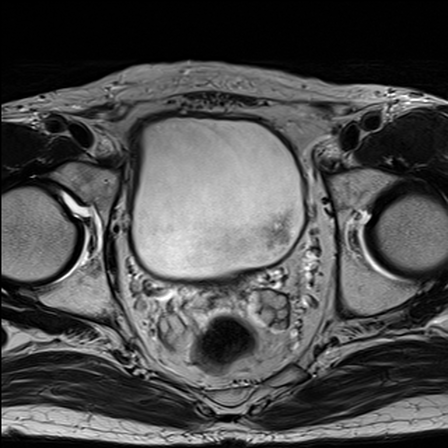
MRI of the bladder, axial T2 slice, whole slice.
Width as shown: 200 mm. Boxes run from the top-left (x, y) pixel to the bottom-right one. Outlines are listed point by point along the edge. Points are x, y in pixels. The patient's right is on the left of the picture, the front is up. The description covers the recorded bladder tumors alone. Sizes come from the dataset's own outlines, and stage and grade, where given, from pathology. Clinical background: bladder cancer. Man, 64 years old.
A tumor to the patient's left of the midline measures 22 x 16 mm in this plane. It is larger on other slices.
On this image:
- Tumor: outline 287,206 291,207 293,238 286,247 283,244 273,249 266,249 261,237 261,227 270,220 269,212 280,213